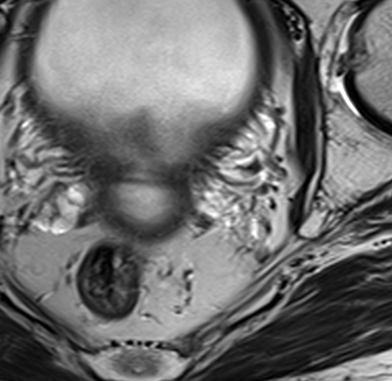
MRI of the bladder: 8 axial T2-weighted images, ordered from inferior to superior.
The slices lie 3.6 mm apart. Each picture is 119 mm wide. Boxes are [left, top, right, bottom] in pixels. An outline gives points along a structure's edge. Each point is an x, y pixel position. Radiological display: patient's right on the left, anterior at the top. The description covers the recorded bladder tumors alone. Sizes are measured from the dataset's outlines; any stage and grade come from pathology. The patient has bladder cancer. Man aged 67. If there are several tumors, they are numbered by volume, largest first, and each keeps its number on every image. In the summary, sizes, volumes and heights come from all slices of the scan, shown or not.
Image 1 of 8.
This image lies below the recorded tumor.
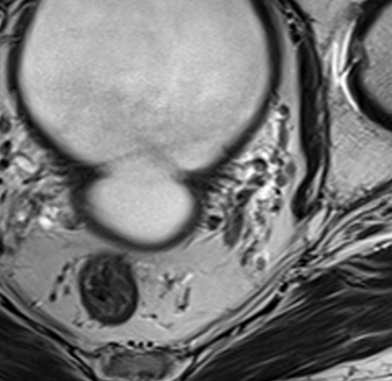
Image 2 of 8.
A bladder mass to the patient's left of the midline measures 10 x 9 mm in this plane. It is larger on other slices. Position: bladder mass box [178, 169, 203, 195].
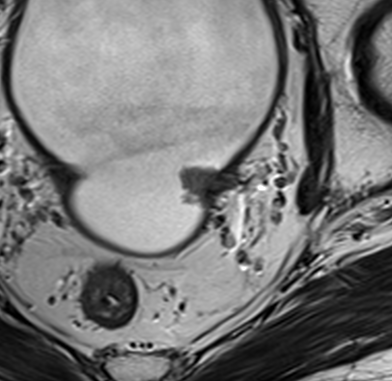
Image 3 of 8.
A bladder mass on the patient's left measures 1.5 x 1.5 cm in this plane. Position: bladder mass box [178, 165, 220, 208].
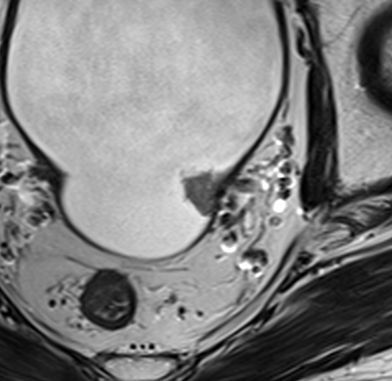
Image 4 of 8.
A bladder mass is seen to the patient's left of the midline; it measures 1.5 x 1.3 cm on this slice. Position: bladder mass box [182, 167, 224, 216].
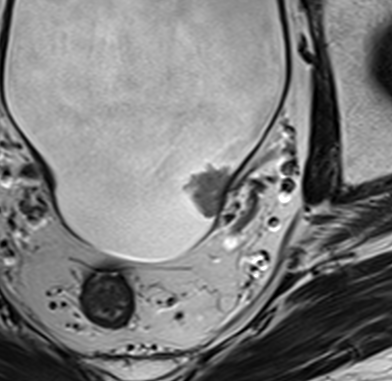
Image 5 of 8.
There is a bladder mass to the patient's left of the midline, 1.7 x 1.3 cm on this image. Position: bladder mass box [184, 163, 230, 216].
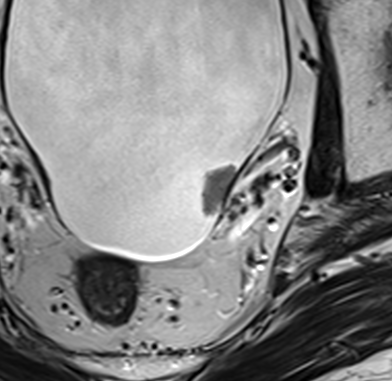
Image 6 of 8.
A bladder mass is seen on the patient's left; it measures 1.9 x 0.9 cm on this slice. Position: bladder mass box [200, 161, 237, 216].
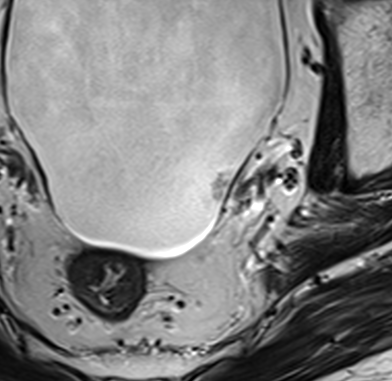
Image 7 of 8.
There is a bladder mass to the patient's left of the midline, 10 x 6 mm on this image. It is larger on other slices. Position: bladder mass box [209, 171, 228, 201].
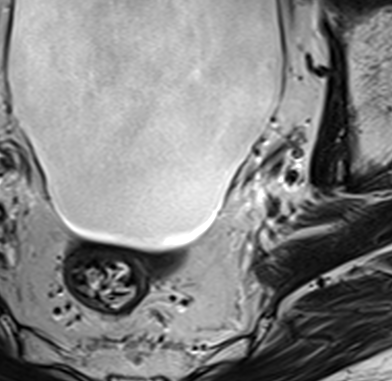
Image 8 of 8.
The slice passes just above the recorded tumor.
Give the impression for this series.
A single bladder tumor is recorded. The tumor: 1.7 x 1.3 x 2.2 cm to the patient's left of the midline, about 2 mL; largest cross-section at or near image 5. Pathology result: pTa, non-invasive papillary carcinoma; low grade.